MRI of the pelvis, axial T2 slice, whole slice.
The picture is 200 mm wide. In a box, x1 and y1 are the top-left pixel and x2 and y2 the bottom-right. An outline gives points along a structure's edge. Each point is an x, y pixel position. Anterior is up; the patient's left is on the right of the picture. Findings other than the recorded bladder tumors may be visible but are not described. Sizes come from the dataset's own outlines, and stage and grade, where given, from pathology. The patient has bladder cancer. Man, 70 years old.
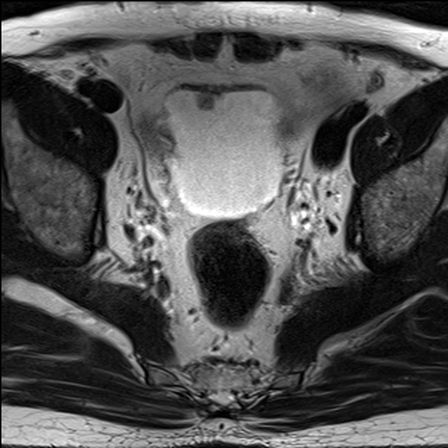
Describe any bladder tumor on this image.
A bladder tumor measures 14 x 11 mm in this plane.
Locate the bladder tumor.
Box x1=196 y1=92 x2=223 y2=111.
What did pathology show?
Pathology: non-muscle-invasive bladder cancer, pTa, high grade.